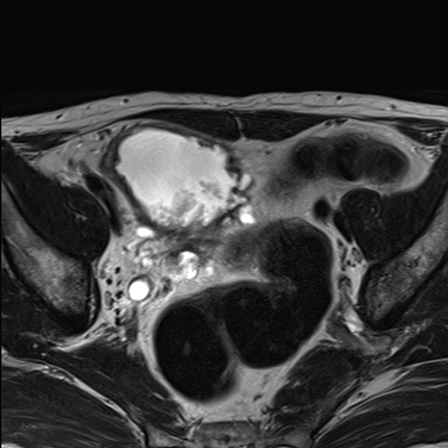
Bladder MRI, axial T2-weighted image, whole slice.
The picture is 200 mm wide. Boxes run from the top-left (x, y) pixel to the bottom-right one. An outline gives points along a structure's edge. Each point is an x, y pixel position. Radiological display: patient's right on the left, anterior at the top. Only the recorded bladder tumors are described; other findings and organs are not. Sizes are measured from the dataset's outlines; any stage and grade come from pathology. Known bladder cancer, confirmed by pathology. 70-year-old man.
Tumor area 1 occupies box (144, 176) to (241, 230).
Tumor area 2 occupies box (200, 182) to (222, 198).
There are two recorded tumor areas on this image, sized in this plane. Area 1: 4.4 x 2.4 cm, above its largest section. Area 2: 1.2 x 0.6 cm, larger on other slices. Some of the recorded areas overlap.